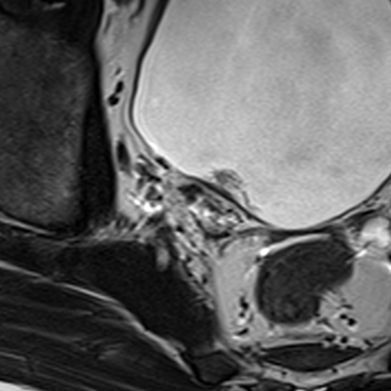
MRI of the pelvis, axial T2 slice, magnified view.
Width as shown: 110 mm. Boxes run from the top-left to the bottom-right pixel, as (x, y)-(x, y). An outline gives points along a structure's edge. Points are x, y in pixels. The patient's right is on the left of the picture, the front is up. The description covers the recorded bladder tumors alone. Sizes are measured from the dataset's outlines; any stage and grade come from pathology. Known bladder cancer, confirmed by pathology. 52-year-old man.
A bladder mass to the patient's right of the midline measures 19 x 8 mm in this plane.
Bladder mass: outline (221, 168) (241, 174) (243, 183) (250, 190) (248, 199) (257, 203) (261, 210) (239, 206) (226, 192) (217, 190) (217, 181) (208, 174) (210, 170).
Pathology result: pTa, non-invasive papillary carcinoma; low grade.